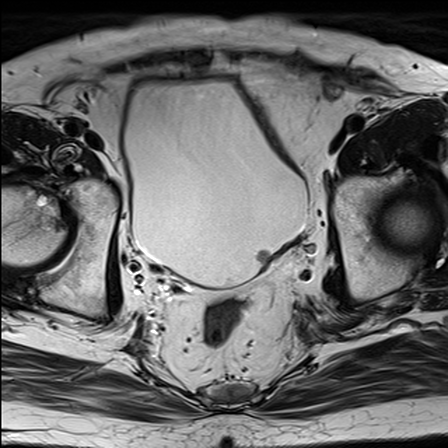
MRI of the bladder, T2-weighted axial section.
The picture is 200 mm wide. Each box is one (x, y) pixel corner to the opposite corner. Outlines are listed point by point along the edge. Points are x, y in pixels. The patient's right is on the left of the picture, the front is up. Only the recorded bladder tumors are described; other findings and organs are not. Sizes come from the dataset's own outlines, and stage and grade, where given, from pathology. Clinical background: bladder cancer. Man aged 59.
Tumor area 1 occupies box (255, 249) to (272, 264).
Tumor area 2 lies at box (225, 279) to (231, 283).
Two tumor areas are recorded; sizes are in this plane. Area 1: 9 x 7 mm to the patient's left of the midline. Area 2: 4 x 3 mm.
On pathology this was non-muscle-invasive (Ta, non-invasive papillary carcinoma) and high grade.